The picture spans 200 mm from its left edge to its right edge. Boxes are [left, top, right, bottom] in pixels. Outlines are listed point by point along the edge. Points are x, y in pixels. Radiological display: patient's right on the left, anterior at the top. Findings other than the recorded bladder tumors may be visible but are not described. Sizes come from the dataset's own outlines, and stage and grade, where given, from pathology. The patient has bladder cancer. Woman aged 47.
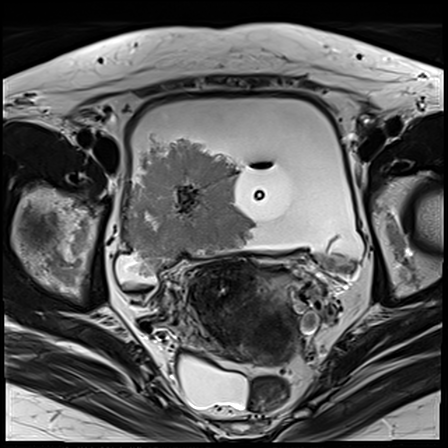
Pelvic MRI, axial T2-weighted image, full field of view.
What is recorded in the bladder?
Two tumor areas are recorded; sizes are in this plane. Area 1: 70 x 68 mm mainly on the patient's right. Area 2: 22 x 19 mm to the patient's left of the midline.
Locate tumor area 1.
Box [126, 132, 257, 276].
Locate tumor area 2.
Outline 338,231 339,231 339,238 331,244 331,249 336,254 345,256 356,256 359,259 359,263 356,265 352,275 345,275 340,272 329,272 325,269 324,263 318,258 312,256 314,251 317,248 322,248 326,244 328,238.
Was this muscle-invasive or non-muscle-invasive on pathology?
On pathology this was non-muscle-invasive (Ta, non-invasive papillary carcinoma) and low grade.